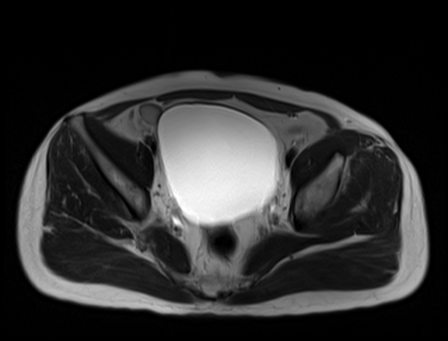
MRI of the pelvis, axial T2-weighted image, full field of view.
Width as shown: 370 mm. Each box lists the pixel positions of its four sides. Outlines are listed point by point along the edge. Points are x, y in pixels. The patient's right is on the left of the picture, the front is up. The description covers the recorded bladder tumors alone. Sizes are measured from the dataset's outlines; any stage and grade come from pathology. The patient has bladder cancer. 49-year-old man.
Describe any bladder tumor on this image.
There is a tumor on the patient's right, 17 x 5 mm on this image. It is larger on other slices.
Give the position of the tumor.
Outline (172, 196) (175, 196) (177, 198) (178, 205) (181, 210) (181, 213) (178, 210) (175, 203) (172, 200) (171, 198).